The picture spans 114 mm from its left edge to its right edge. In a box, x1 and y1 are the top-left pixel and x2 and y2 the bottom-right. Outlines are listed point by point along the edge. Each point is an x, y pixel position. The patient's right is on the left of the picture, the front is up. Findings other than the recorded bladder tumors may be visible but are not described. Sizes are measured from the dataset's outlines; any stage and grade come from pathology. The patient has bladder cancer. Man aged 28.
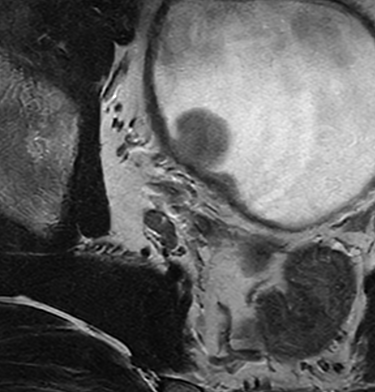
Pelvic MRI, T2-weighted axial section, cropped.
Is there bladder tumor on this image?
There is a tumor on the patient's right, 31 x 20 mm on this image. Its largest section is on another slice.
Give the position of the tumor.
Box x1=171 y1=103 x2=242 y2=195.